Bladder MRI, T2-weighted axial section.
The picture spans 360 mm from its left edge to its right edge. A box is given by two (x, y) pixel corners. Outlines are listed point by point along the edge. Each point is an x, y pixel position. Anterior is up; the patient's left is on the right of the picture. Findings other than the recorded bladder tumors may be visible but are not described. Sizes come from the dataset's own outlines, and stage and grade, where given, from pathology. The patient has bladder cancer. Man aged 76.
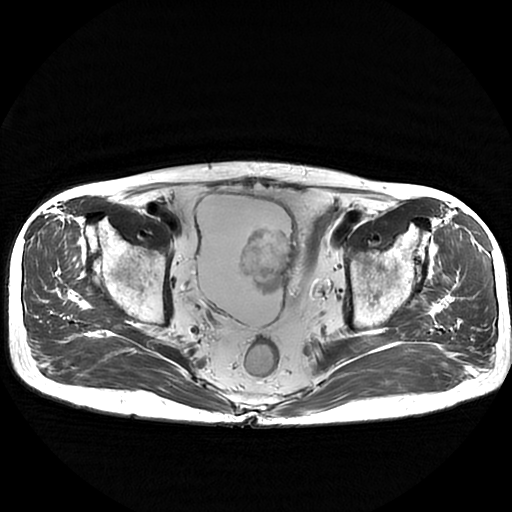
The tumor occupies outline (263, 227) (281, 230) (287, 244) (297, 251) (294, 260) (284, 271) (282, 284) (268, 294) (263, 294) (257, 288) (252, 273) (244, 273) (239, 269) (239, 262) (248, 238) (254, 231).
A tumor is seen; it measures 48 x 42 mm on this slice.
Pathology result: pT2, invading muscle; high grade.